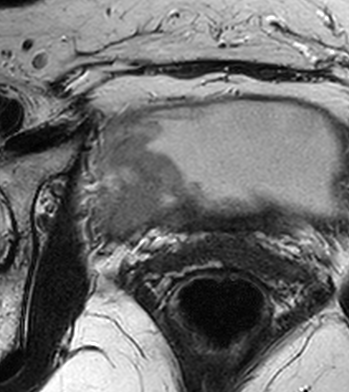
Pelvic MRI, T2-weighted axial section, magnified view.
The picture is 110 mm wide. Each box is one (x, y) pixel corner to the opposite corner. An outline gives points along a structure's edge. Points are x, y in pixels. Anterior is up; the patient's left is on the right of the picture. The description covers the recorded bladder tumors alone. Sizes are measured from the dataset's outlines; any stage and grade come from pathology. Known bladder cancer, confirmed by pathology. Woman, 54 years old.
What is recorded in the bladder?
A bladder mass is seen on the patient's right; it measures 3.9 x 3.3 cm on this slice.
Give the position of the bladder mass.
Box (89, 119) to (186, 232).
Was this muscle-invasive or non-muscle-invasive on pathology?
On pathology this was muscle-invasive (T2, invading muscle) and high grade.